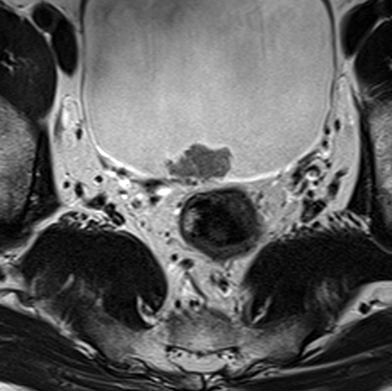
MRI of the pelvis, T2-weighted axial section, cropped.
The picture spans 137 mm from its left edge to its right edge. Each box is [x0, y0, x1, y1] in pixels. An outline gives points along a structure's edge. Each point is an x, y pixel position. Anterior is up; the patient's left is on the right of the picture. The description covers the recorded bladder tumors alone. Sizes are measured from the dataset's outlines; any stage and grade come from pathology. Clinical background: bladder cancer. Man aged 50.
A bladder mass is seen; it measures 24 x 14 mm on this slice.
The bladder mass occupies outline 193,141 204,145 209,150 218,147 225,147 229,150 229,166 222,175 197,179 168,172 165,158 175,159.
Recorded pathology: non-muscle-invasive, Ta.